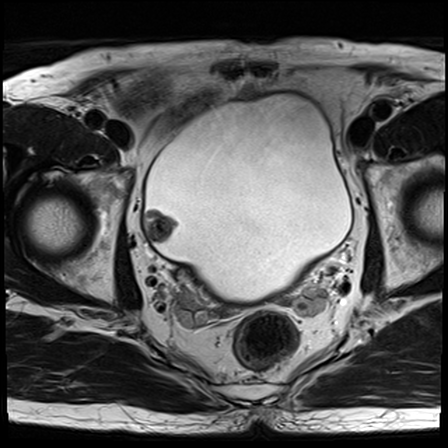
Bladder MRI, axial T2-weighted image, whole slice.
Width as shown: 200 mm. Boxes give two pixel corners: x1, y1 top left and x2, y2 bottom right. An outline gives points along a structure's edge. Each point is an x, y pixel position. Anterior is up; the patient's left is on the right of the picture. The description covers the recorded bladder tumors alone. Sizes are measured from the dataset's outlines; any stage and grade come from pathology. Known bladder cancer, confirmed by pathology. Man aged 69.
The tumor lies at outline 151,207 161,209 170,217 178,221 172,235 160,242 154,242 147,238 146,219.
A tumor is seen on the patient's right; it measures 1.7 x 1.6 cm on this slice.
Recorded pathology: non-muscle-invasive, Ta.